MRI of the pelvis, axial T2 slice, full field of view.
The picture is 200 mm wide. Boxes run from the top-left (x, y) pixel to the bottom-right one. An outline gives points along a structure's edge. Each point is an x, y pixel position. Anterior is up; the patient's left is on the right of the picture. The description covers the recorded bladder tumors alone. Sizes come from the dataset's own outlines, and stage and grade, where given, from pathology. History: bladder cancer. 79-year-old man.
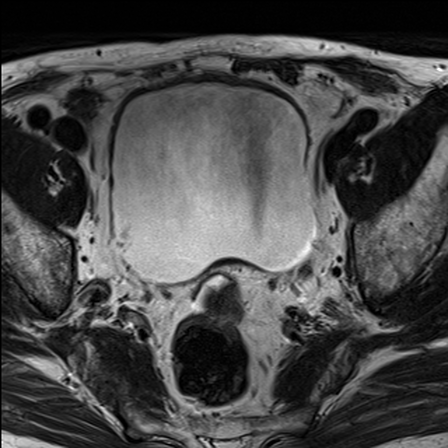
A bladder mass is seen to the patient's right of the midline; it measures 9 x 4 mm on this slice. Its largest section is on another slice.
The bladder mass lies at outline 128,221 130,221 130,226 126,231 126,238 121,238 119,237.